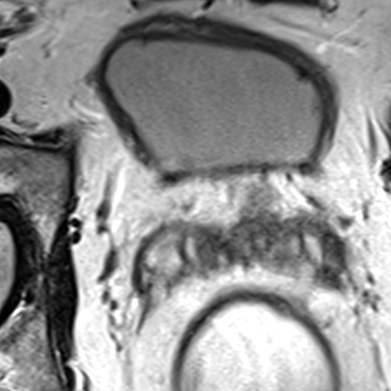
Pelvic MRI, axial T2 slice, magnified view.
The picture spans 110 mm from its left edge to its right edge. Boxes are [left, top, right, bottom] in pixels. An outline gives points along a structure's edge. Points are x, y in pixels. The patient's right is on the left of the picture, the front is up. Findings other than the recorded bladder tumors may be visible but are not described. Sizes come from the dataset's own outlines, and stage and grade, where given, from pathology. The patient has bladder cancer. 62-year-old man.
There is a tumor, 7 x 6 mm on this image.
[{"name": "tumor", "at": "box [172, 151, 195, 168]"}]
Pathology recorded a low-grade, non-muscle-invasive tumor (pTa).